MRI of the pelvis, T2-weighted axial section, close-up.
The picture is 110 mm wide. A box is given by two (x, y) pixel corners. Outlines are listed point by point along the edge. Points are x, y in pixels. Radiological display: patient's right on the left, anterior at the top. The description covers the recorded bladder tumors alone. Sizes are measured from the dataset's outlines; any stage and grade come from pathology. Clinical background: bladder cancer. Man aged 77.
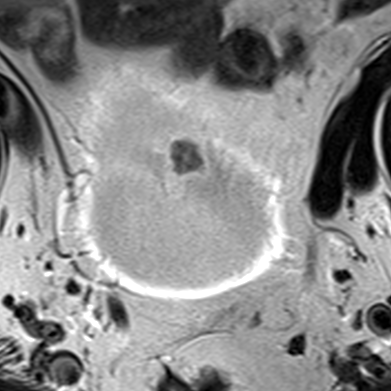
Findings: A bladder mass measures 1.2 x 1.1 cm in this plane.
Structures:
- Bladder mass: outline (181, 136) (194, 141) (197, 150) (206, 157) (201, 172) (172, 170) (172, 148)
Pathology recorded a high-grade, non-muscle-invasive tumor (pTa).